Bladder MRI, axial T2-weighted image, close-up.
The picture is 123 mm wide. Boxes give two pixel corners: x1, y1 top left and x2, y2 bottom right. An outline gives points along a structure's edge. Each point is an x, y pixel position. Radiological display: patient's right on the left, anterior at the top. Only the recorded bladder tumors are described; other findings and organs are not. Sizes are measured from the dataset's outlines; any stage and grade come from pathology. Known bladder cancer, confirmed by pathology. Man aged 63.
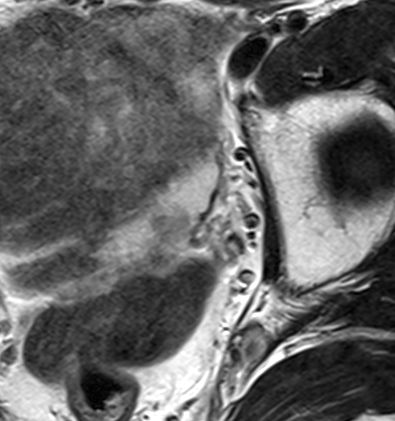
There is a mass on the patient's left, 1.3 x 1.0 cm on this image. This slice lies above its largest section.
The mass is seen at outline 178,208 191,213 189,235 174,241 160,239 153,230 151,220 155,215 164,215.